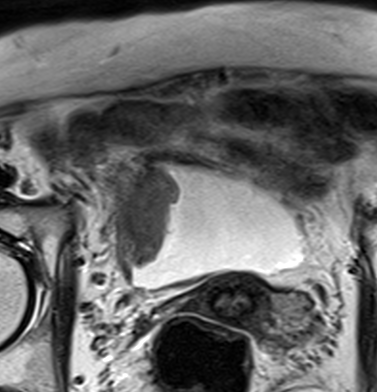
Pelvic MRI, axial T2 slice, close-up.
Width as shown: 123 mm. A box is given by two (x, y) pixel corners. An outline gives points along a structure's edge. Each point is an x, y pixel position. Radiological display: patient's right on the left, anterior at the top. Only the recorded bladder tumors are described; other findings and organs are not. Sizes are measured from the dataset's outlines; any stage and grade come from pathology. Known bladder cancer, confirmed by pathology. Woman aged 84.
A bladder tumor on the patient's right measures 3.5 x 1.6 cm in this plane.
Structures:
- Bladder tumor: outline (148, 165) (169, 169) (179, 184) (179, 200) (171, 204) (171, 225) (158, 255) (144, 269) (135, 269) (125, 261) (123, 232) (131, 226) (133, 200)
Recorded pathology: muscle-invasive, T3.